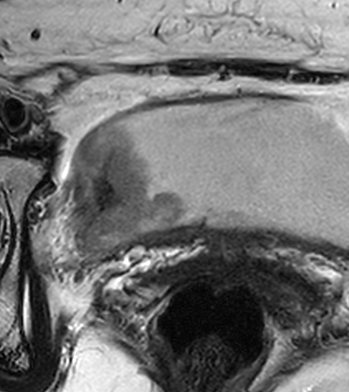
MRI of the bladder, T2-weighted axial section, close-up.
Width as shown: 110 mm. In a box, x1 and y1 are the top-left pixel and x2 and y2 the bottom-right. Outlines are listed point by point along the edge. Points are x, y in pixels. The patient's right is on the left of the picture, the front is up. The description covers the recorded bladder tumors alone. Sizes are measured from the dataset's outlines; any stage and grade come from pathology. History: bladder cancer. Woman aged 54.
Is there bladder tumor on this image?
There is a bladder tumor to the patient's right of the midline, 43 x 40 mm on this image.
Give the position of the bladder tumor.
Outline 93,128 123,128 147,167 144,192 152,197 176,192 184,204 176,217 149,225 142,235 98,257 80,253 76,233 116,200 116,192 101,161 86,174 76,174 71,166 71,151.
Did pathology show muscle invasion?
Pathology recorded a high-grade, muscle-invasive tumor (pT2).